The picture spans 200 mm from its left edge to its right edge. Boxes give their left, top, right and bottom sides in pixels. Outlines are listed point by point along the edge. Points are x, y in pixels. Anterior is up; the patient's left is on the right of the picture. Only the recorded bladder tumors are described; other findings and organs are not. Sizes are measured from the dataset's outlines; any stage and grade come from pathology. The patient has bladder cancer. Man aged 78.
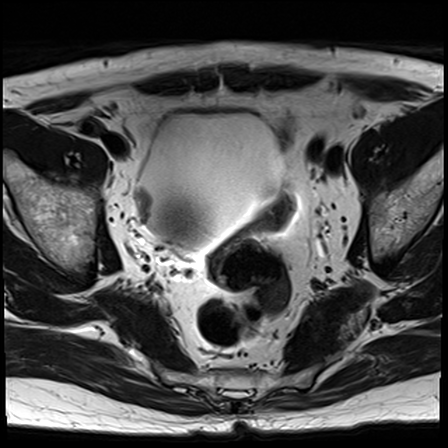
Pelvic MRI, axial T2-weighted image.
A tumor is seen to the patient's right of the midline; it measures 18 x 8 mm on this slice.
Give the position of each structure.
The tumor is seen at outline (135, 186) (137, 192) (140, 191) (140, 186) (143, 186) (151, 196) (150, 219) (143, 224) (137, 202) (135, 199).
Pathology recorded a high-grade, non-muscle-invasive tumor (pT1).